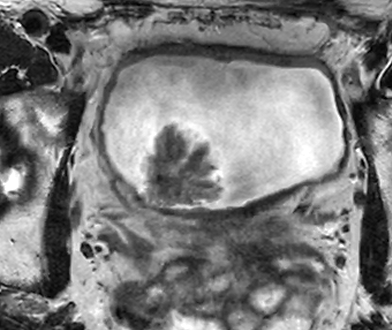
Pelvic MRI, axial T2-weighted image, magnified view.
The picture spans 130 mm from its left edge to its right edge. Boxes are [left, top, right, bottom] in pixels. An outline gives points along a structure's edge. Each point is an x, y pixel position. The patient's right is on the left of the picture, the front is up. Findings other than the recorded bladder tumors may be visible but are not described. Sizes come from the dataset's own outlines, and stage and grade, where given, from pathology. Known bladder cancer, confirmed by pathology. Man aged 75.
A mass measures 30 x 29 mm in this plane.
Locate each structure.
The mass lies at outline 174,120 180,123 184,136 206,136 210,159 217,165 211,176 224,186 219,197 204,202 160,203 146,201 141,195 141,164 155,155 158,136.
Pathology recorded a high-grade, muscle-invasive tumor (pT3).